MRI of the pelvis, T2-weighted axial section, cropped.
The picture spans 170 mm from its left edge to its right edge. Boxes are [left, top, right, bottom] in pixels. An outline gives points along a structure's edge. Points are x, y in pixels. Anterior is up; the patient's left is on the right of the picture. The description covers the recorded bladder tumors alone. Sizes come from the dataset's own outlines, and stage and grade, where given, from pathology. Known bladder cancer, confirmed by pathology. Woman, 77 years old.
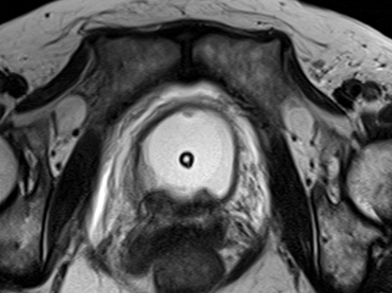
There is a bladder mass, 34 x 17 mm on this image. It is larger on other slices.
The bladder mass occupies outline 166,183 176,185 182,192 208,187 221,200 221,203 209,213 203,215 195,215 189,218 161,218 146,208 146,192 153,187 160,187.